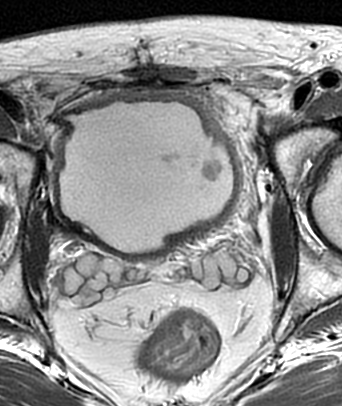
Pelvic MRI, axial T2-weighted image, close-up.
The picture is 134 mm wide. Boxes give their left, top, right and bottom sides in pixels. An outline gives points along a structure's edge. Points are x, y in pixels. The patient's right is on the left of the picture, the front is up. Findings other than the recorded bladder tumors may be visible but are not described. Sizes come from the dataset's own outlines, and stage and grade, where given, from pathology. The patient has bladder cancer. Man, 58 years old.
The tumor lies at box left=201, top=159, right=224, bottom=182.
A tumor is seen on the patient's left; it measures 1.1 x 1.0 cm on this slice. Its largest section is on another slice.